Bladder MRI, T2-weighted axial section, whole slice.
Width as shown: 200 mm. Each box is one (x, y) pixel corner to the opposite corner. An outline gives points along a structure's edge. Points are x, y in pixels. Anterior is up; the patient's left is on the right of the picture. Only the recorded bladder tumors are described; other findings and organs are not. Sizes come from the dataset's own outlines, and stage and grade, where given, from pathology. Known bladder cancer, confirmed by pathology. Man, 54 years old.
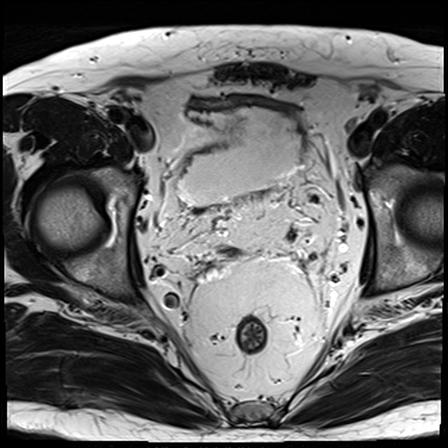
Tumor area 1 lies at box (225, 116) to (250, 146).
Tumor area 2 is seen at box (223, 108) to (238, 114).
Two tumor areas are recorded; sizes are in this plane. Area 1: 1.5 x 1.3 cm, largest section on another slice. Area 2: 8 x 3 mm.